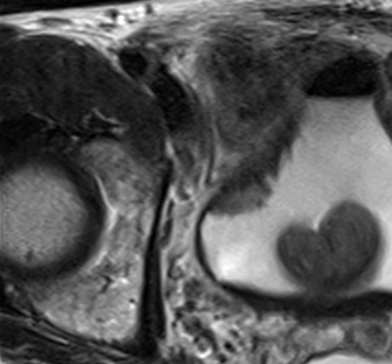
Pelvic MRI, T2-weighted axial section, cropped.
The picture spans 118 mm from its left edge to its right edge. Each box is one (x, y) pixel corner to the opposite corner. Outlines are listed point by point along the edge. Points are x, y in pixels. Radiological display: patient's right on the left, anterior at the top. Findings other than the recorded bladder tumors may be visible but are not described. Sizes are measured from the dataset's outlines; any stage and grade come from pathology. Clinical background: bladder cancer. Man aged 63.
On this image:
- Bladder mass: box (211, 176) to (274, 214)
A bladder mass to the patient's right of the midline measures 20 x 11 mm in this plane.
Pathology recorded a high-grade, non-muscle-invasive tumor (pT1).